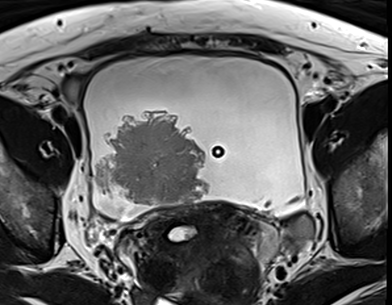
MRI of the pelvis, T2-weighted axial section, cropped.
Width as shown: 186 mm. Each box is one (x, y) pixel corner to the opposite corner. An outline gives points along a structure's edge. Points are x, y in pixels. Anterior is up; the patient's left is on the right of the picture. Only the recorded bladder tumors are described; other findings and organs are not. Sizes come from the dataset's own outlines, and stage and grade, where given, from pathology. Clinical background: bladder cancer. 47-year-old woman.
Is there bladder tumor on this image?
There are two recorded tumor areas on this image, sized in this plane. Area 1: 57 x 52 mm. Area 2: 5 x 3 mm to the patient's left of the midline.
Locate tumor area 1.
Box (93, 109) to (208, 207).
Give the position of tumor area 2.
Box (264, 200) to (271, 208).
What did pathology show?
Pathology result: pTa, non-invasive papillary carcinoma; low grade.